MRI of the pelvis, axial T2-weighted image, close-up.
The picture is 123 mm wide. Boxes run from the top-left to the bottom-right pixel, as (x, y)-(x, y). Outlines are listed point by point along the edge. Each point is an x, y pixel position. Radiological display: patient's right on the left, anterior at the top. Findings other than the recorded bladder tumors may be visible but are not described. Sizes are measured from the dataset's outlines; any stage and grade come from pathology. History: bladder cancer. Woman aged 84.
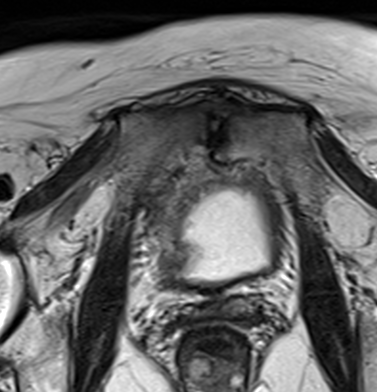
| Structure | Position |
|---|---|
| tumor area 1 | box (176, 238)-(204, 275) |
| tumor area 2 | box (178, 215)-(192, 235) |
Two tumor areas are recorded; sizes are in this plane. Area 1: 1.3 x 1.0 cm, larger on other slices. Area 2: 8 x 5 mm.